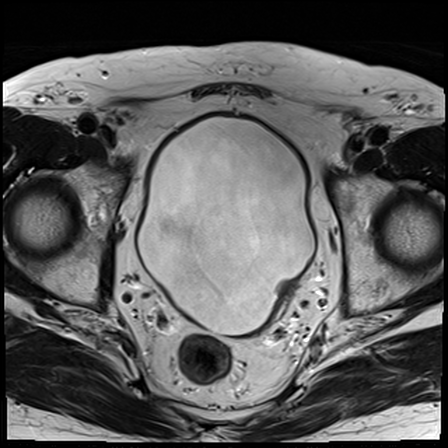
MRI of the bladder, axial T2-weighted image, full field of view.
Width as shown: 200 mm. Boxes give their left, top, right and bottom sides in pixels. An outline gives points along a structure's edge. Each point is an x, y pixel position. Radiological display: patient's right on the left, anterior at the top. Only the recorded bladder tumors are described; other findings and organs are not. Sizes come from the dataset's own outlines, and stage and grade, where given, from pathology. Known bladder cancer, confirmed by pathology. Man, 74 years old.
There is a tumor on the patient's left, 10 x 5 mm on this image. Its largest section is on another slice.
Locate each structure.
The tumor lies at box left=273, top=277, right=290, bottom=296.